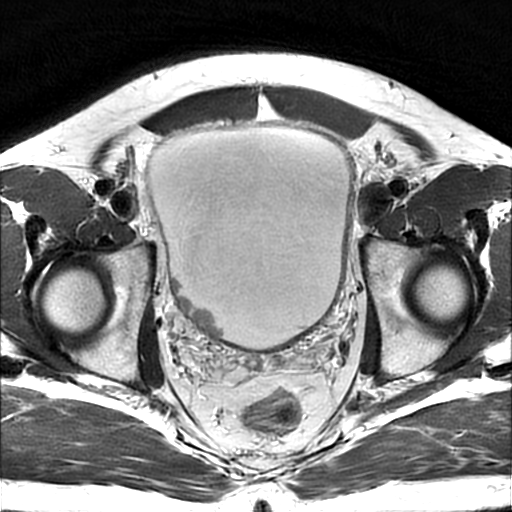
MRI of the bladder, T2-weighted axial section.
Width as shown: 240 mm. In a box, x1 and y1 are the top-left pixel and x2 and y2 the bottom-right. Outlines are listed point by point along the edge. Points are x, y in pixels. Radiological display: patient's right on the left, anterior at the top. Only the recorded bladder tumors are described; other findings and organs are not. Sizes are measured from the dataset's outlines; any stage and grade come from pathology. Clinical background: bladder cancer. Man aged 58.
A bladder tumor on the patient's right measures 37 x 10 mm in this plane.
Structures:
- Bladder tumor: outline 174,276 180,280 182,292 193,307 206,309 210,312 211,320 219,327 222,333 221,338 209,335 196,326 185,314 170,288 170,280
Pathology result: pTa, non-invasive papillary carcinoma; high grade.